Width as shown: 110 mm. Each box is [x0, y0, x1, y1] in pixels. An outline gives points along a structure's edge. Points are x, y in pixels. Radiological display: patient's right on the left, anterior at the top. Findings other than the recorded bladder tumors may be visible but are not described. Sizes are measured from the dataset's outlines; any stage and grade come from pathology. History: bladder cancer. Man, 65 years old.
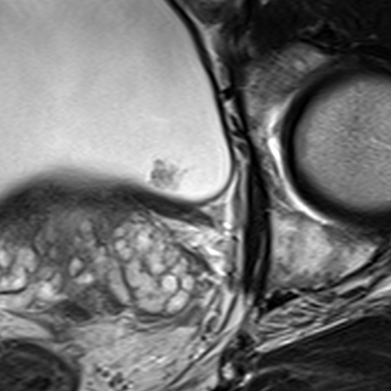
Pelvic MRI, axial T2-weighted image, close-up.
[{"name": "tumor", "at": "box [147, 158, 188, 191]"}]
There is a tumor on the patient's left, 12 x 10 mm on this image.
Pathology recorded a high-grade, non-muscle-invasive tumor (pTa).